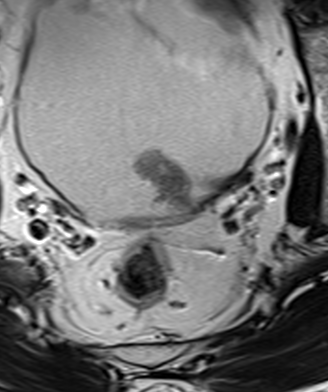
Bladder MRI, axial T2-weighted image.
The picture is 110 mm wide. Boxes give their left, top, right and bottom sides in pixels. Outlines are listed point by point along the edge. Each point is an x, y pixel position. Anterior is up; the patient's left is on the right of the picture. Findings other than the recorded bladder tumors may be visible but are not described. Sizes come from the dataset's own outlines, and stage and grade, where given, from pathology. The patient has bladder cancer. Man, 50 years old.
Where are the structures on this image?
The tumor lies at box left=133, top=147, right=195, bottom=216.
A tumor measures 28 x 15 mm in this plane.
Pathology result: pTa, non-invasive papillary carcinoma; low grade.